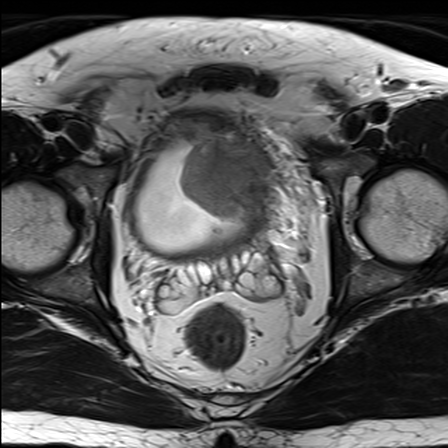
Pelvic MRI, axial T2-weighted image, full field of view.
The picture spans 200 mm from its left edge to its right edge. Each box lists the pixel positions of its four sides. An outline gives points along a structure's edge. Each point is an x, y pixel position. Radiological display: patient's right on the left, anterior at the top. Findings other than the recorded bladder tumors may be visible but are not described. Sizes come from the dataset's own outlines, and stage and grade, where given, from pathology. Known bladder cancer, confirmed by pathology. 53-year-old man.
A bladder mass is seen; it measures 4.0 x 3.0 cm on this slice.
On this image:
- Bladder mass: box left=178, top=139, right=265, bottom=219
Recorded pathology: muscle-invasive, T2.